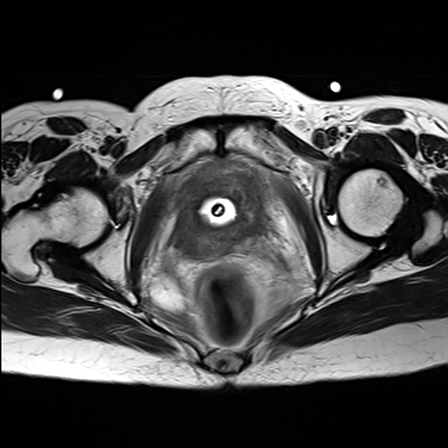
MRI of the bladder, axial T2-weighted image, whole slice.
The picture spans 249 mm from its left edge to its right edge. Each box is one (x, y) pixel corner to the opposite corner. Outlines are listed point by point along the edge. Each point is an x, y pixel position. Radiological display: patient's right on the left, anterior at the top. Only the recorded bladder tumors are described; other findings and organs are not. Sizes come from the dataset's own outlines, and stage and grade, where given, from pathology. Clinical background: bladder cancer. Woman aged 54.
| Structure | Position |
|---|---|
| tumor area 1 | outline 210,161 228,164 247,177 266,216 263,230 226,247 230,251 223,256 195,254 175,244 171,191 181,177 |
| tumor area 2 | box (211, 207) to (222, 212) |
There are two recorded tumor areas on this image, sized in this plane. Area 1: 57 x 55 mm. Area 2: 6 x 3 mm.
Pathology recorded a high-grade, muscle-invasive tumor (pT4).